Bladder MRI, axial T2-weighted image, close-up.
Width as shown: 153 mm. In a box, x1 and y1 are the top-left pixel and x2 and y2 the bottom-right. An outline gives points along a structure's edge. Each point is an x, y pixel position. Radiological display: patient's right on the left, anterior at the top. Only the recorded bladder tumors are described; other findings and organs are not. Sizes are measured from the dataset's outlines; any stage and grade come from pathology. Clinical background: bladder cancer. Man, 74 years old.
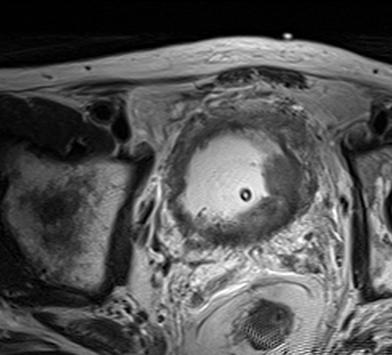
A bladder tumor is seen; it measures 1.9 x 1.5 cm on this slice. Its largest section is on another slice.
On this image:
- Bladder tumor: outline 280,154 297,170 297,190 291,200 283,194 274,194 264,184 264,163